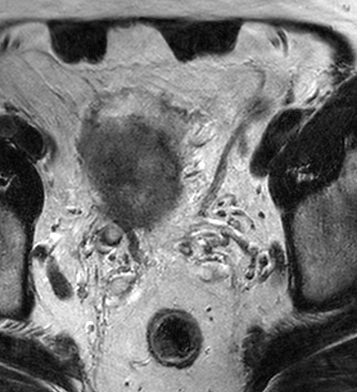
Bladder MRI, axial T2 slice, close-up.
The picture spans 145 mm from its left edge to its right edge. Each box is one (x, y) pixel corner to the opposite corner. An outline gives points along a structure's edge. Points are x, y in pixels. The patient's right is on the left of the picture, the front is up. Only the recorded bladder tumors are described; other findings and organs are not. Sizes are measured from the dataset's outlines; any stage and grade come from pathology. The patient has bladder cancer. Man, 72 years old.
Findings: A tumor measures 49 x 41 mm in this plane.
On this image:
- Tumor: outline 104,116 144,118 183,154 177,199 153,220 123,225 100,206 79,147 86,123
Recorded pathology: muscle-invasive, T4.